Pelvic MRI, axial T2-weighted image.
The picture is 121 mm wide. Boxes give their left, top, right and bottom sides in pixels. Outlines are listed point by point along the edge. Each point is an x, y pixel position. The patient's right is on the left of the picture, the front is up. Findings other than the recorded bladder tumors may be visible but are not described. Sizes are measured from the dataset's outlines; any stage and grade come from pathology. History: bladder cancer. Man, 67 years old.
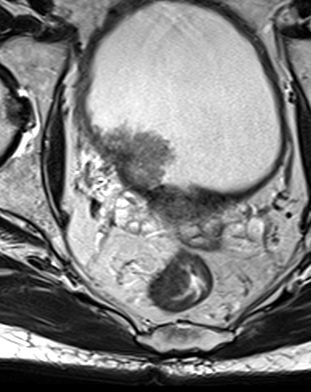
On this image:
- Mass: outline (88, 109) (90, 120) (96, 125) (114, 125) (127, 117) (132, 130) (141, 124) (146, 130) (160, 130) (168, 138) (178, 159) (175, 164) (165, 167) (160, 184) (149, 186) (149, 189) (130, 178) (116, 152) (106, 144) (101, 132) (93, 130) (88, 124)
There is a mass on the patient's right, 4.1 x 2.2 cm on this image.
Pathology recorded a high-grade, muscle-invasive tumor (pT2).